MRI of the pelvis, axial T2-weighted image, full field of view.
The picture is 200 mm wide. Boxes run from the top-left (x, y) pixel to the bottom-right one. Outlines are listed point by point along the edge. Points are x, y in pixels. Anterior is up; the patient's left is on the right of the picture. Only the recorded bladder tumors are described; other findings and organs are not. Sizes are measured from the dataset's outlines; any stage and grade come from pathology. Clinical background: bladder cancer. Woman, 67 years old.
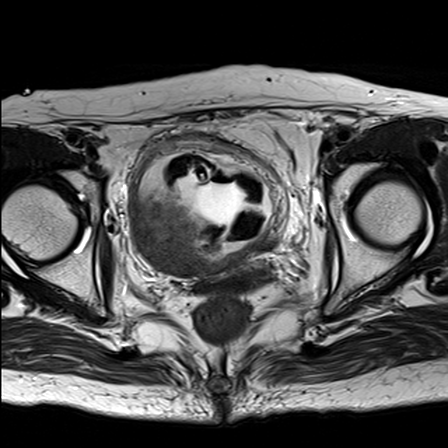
There is a tumor mainly on the patient's right, 67 x 38 mm on this image.
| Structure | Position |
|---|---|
| tumor | outline 132,179 142,189 181,192 195,210 199,242 209,252 221,255 254,241 265,227 268,233 251,256 226,276 171,277 149,268 132,247 126,191 |
Recorded pathology: muscle-invasive, T4.